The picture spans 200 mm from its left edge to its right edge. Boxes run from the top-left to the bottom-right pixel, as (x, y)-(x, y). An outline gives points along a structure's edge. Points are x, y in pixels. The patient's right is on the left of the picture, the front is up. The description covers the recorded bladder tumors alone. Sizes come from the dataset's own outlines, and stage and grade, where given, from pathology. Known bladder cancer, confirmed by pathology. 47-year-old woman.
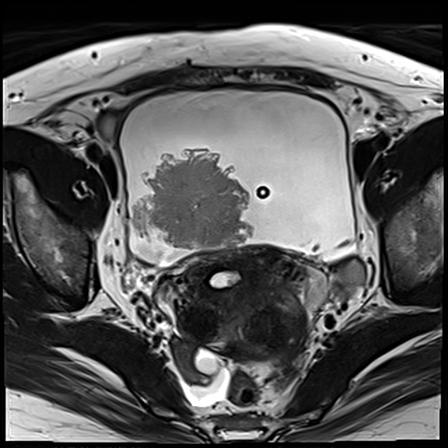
Bladder MRI, axial T2 slice, full field of view.
[{"name": "tumor area 1", "at": "outline (181, 147) (219, 151) (221, 165) (235, 165) (228, 177) (238, 179) (251, 196) (242, 219) (252, 224) (252, 233) (242, 244) (189, 251) (161, 241) (160, 234) (153, 234) (149, 242) (139, 240) (130, 202) (151, 191) (140, 172) (151, 174) (160, 153) (179, 156)"}, {"name": "tumor area 2", "at": "box (312, 244)-(320, 252)"}]
Two tumor areas are recorded; sizes are in this plane. Area 1: 5.7 x 5.2 cm. Area 2: 5 x 3 mm on the patient's left.
Recorded pathology: non-muscle-invasive, Ta.